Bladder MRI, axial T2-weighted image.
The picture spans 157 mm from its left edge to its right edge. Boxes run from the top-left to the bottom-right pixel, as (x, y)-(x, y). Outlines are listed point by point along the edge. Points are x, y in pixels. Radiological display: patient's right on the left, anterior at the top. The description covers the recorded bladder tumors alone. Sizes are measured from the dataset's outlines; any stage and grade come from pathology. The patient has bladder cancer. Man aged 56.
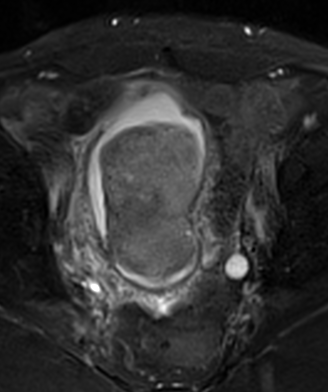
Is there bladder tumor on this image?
There is a bladder tumor, 7.7 x 5.5 cm on this image.
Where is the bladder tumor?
Box (99, 119)-(199, 276).
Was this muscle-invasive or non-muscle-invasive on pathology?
Pathology recorded a high-grade, muscle-invasive tumor (pT2).